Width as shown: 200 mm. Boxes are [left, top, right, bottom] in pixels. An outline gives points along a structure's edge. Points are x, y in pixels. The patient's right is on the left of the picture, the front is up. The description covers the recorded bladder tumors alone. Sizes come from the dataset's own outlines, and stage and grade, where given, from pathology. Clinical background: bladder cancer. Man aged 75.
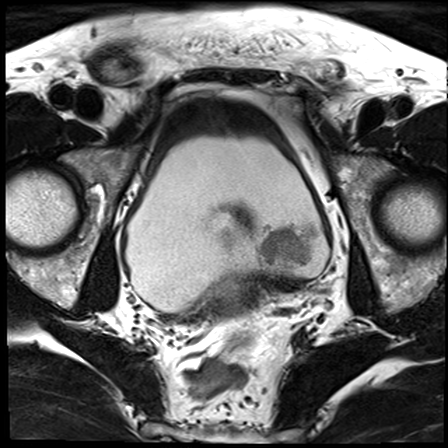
MRI of the pelvis, axial T2 slice.
A mass is seen to the patient's left of the midline; it measures 3.0 x 2.7 cm on this slice.
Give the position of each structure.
The mass occupies outline 307,221 312,221 319,228 319,235 310,244 311,259 293,270 297,276 272,272 258,247 269,234 263,226 269,224 272,230 277,230 290,223 297,226.
On pathology this was non-muscle-invasive (Ta, non-invasive papillary carcinoma) and low grade.